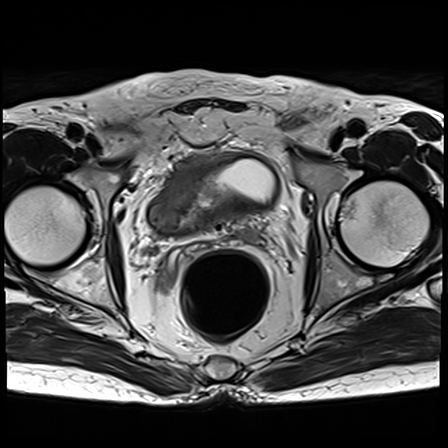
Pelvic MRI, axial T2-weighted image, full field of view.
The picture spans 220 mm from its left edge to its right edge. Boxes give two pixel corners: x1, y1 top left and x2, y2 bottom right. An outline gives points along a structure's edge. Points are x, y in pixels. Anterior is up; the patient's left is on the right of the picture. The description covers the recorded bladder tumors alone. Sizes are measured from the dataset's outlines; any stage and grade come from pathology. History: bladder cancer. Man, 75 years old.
A tumor mainly on the patient's right measures 52 x 26 mm in this plane. This slice lies below its largest section.
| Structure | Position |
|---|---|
| tumor | outline 212,153 233,157 221,163 206,181 198,200 175,231 158,230 150,221 150,212 156,198 165,186 171,170 192,156 |